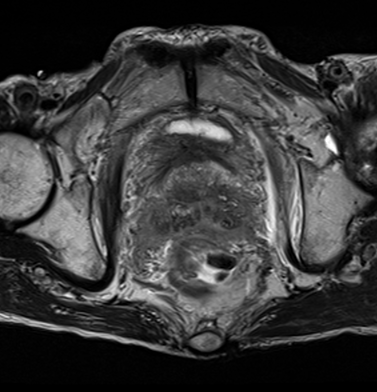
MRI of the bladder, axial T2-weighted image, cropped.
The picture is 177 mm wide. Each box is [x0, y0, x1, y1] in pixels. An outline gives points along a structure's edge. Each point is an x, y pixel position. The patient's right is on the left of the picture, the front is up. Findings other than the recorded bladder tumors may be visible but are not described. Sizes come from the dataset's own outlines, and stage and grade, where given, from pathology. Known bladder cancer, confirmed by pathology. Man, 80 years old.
A bladder mass is seen; it measures 68 x 50 mm on this slice. This slice lies below its largest section.
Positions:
- Bladder mass: outline 174,172 202,174 251,190 263,223 262,239 248,247 228,247 206,232 186,234 131,266 126,234 132,212 148,186